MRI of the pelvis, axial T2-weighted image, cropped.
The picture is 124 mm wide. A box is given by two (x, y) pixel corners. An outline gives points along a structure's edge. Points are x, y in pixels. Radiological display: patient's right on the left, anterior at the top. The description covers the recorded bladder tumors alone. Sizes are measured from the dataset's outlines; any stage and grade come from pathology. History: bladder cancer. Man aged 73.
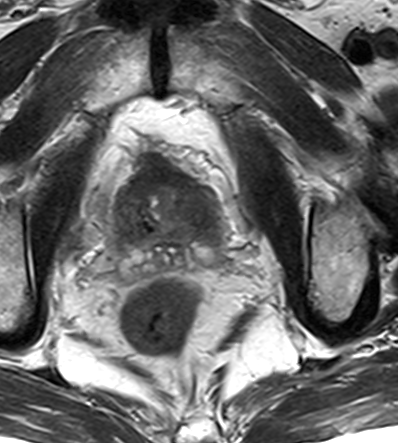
There is a bladder tumor, 2.2 x 1.8 cm on this image. This slice lies below its largest section.
[{"name": "bladder tumor", "at": "box (156, 189)-(207, 244)"}]